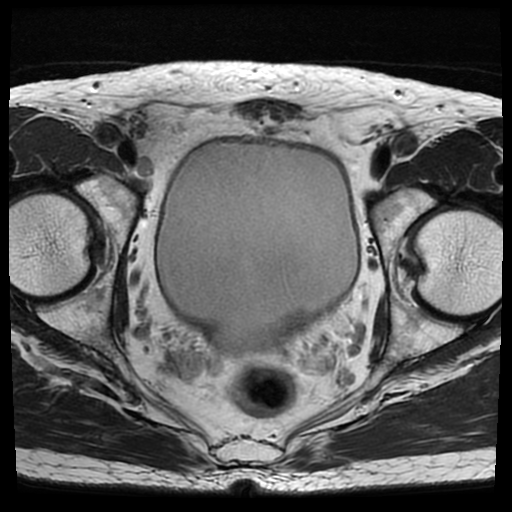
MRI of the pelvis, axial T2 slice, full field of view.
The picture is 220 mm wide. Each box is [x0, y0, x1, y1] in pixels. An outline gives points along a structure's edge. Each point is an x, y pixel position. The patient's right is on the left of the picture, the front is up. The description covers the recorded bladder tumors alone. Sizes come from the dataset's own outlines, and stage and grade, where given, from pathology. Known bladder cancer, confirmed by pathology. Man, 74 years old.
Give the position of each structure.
The tumor lies at outline 296,308 303,308 310,315 316,315 315,318 304,321 295,327 279,328 277,325 279,317 283,313.
A tumor is seen to the patient's left of the midline; it measures 18 x 8 mm on this slice. It is larger on other slices.